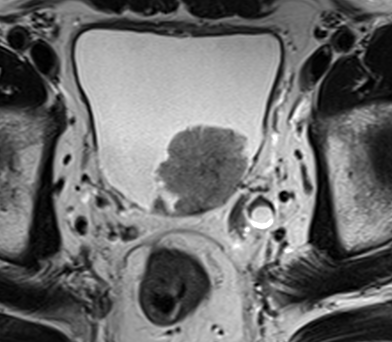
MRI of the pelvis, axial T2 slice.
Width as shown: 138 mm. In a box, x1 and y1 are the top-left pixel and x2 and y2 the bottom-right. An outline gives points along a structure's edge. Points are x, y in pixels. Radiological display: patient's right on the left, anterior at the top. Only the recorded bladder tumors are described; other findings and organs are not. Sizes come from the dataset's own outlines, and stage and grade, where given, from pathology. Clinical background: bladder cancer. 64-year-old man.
Two tumor areas are recorded; sizes are in this plane. Area 1: 37 x 31 mm. Area 2: 8 x 7 mm.
Tumor area 1 lies at outline 199,123 220,123 247,135 247,146 241,149 247,167 231,186 225,202 202,213 183,213 174,206 178,195 160,192 163,183 155,181 153,172 167,156 172,139 183,128.
Tumor area 2 lies at box x1=151 y1=195 x2=171 y2=215.
On pathology this was non-muscle-invasive (Ta, non-invasive papillary carcinoma) and high grade.